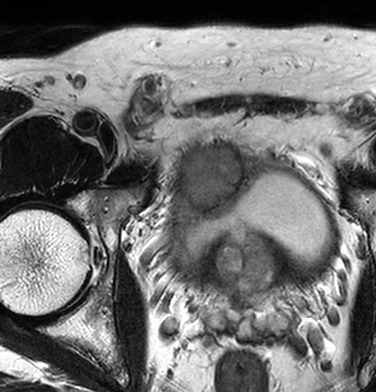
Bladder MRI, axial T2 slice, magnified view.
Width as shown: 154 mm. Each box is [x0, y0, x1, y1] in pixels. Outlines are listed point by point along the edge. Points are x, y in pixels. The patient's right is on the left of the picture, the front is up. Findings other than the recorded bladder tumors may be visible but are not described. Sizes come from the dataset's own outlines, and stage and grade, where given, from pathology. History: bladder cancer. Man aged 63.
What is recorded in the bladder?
There is a tumor, 53 x 32 mm on this image.
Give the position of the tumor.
Box [167, 140, 271, 238].
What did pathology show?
On pathology this was muscle-invasive (T3, invading perivesical tissue) and high grade.